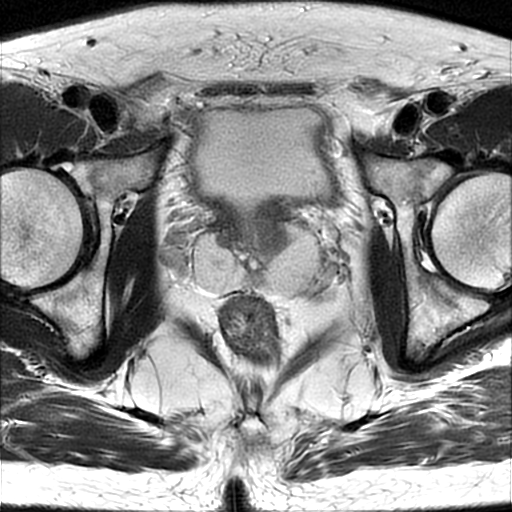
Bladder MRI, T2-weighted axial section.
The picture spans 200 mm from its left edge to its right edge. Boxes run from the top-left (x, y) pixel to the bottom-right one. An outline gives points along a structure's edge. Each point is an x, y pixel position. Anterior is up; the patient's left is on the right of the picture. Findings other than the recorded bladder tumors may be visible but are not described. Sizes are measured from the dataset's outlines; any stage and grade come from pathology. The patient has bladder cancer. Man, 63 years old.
A mass to the patient's left of the midline measures 11 x 8 mm in this plane. Its largest section is on another slice.
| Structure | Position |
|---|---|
| mass | box (311, 177) to (333, 198) |